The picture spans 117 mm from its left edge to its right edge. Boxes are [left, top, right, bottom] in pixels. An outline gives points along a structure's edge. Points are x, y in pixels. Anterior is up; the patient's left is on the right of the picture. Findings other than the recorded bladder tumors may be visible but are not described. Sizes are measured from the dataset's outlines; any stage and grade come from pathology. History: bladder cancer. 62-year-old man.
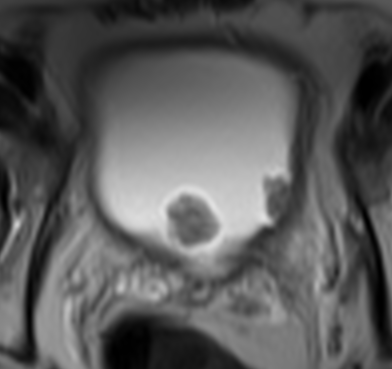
Bladder MRI, T2-weighted axial section, magnified view.
There are two recorded tumor areas on this image, sized in this plane. Area 1: 19 x 17 mm. Area 2: 15 x 11 mm to the patient's left of the midline.
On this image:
- Tumor area 1: outline 181,193 197,193 213,209 221,221 217,237 201,245 181,245 165,233 165,209
- Tumor area 2: outline 265,177 281,177 285,181 292,181 288,205 277,221 273,221 265,209 265,185 261,181
Each is recorded as non-muscle-invasive (pT1), high grade.